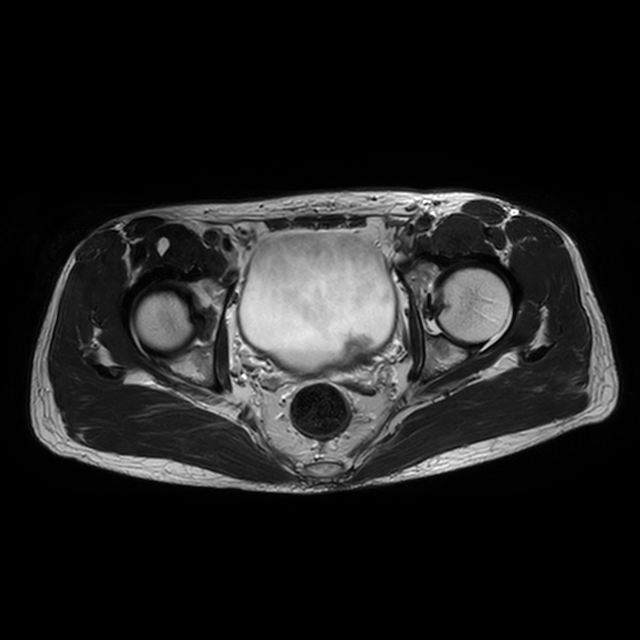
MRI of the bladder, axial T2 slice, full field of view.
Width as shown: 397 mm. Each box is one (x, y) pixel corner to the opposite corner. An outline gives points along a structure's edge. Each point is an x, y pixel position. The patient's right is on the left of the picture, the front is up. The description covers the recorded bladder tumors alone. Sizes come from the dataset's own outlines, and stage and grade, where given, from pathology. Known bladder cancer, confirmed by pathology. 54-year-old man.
A mass on the patient's left measures 2.7 x 1.8 cm in this plane.
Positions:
- Mass: box (335, 333) to (374, 364)
Pathology recorded a low-grade, non-muscle-invasive tumor (pTa).